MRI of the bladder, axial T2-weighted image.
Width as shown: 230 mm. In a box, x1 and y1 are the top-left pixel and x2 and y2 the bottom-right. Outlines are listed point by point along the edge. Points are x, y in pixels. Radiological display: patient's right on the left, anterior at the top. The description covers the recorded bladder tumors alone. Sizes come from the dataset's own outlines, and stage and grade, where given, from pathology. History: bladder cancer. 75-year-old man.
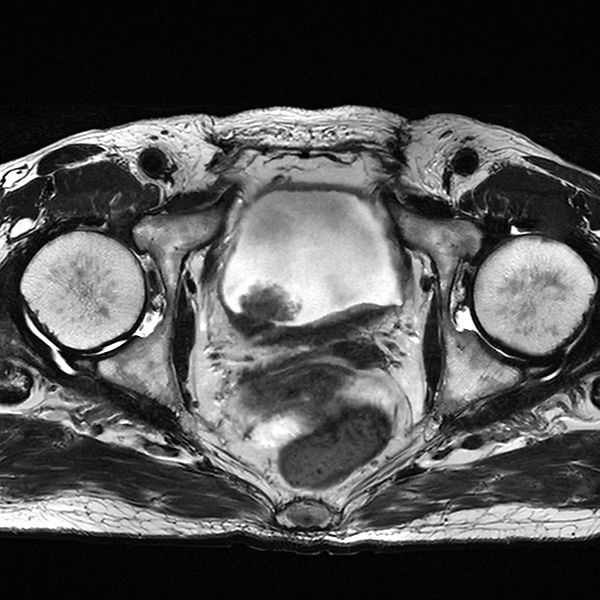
There is a bladder mass, 24 x 15 mm on this image. Its largest section is on another slice.
The bladder mass is seen at outline 256,280 276,283 285,289 298,309 295,315 285,321 244,313 240,309 239,297 247,293 249,284.